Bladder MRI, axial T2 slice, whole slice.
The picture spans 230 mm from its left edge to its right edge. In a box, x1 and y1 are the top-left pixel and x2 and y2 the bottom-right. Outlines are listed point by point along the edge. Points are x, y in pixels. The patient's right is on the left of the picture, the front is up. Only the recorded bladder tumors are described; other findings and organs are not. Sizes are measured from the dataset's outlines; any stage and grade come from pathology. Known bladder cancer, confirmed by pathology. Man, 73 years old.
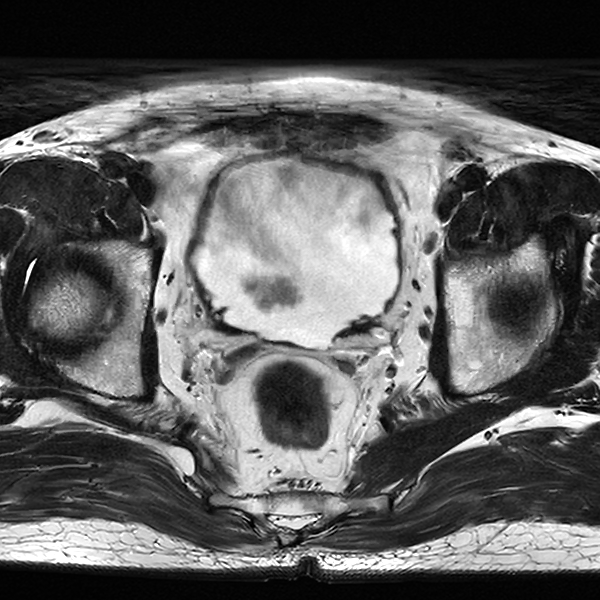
There is a mass, 27 x 18 mm on this image.
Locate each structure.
The mass lies at outline 241,274 286,275 297,285 304,296 304,301 301,304 282,304 269,311 267,313 269,316 265,316 255,308 241,289 239,285.
Pathology recorded a high-grade, non-muscle-invasive tumor (pTa).